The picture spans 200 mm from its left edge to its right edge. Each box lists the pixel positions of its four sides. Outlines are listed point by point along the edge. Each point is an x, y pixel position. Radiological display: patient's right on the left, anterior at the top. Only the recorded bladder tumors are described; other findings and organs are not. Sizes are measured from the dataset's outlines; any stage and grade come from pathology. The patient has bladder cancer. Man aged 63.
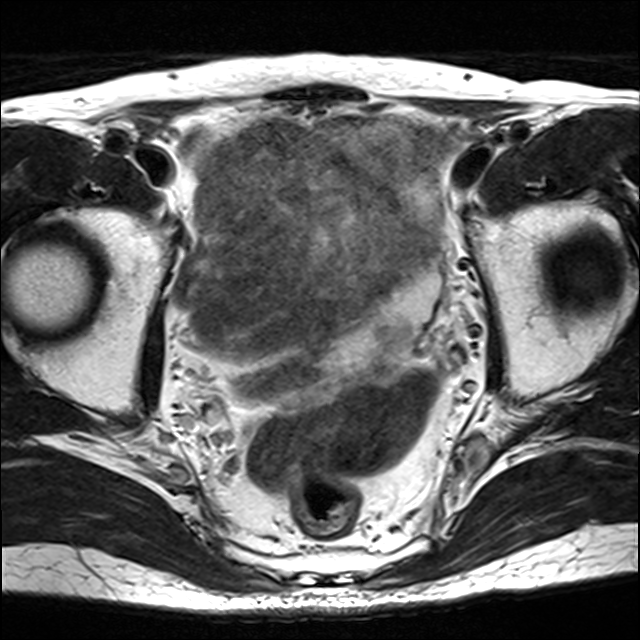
MRI of the pelvis, axial T2-weighted image, full field of view.
Bladder mass: outline (401, 318) (414, 323) (412, 345) (397, 351) (383, 349) (376, 340) (374, 330) (378, 325) (387, 325).
There is a bladder mass on the patient's left, 1.3 x 1.0 cm on this image. Its largest section is on another slice.